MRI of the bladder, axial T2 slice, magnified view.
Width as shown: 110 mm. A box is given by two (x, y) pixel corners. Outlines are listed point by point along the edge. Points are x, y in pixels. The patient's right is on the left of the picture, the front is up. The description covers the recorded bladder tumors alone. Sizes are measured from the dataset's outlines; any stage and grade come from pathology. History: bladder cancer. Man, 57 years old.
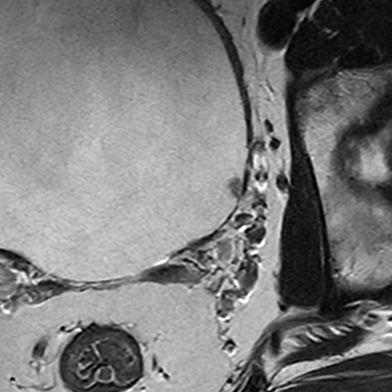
A bladder tumor is seen to the patient's left of the midline; it measures 6 x 4 mm on this slice. This slice lies above its largest section.
Positions:
- Bladder tumor: box (228, 177)-(241, 196)